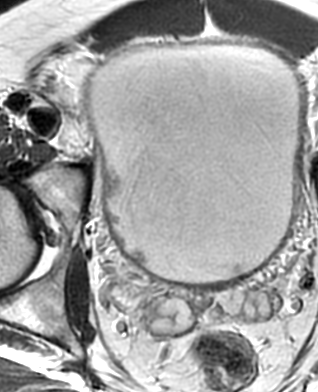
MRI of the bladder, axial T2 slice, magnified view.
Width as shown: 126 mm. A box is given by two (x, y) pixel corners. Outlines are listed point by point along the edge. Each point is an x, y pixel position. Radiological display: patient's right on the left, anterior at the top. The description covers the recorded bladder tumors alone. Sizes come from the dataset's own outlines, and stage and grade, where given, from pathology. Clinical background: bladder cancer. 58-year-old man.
Findings: There is a tumor to the patient's right of the midline, 41 x 10 mm on this image.
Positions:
- Tumor: outline (109, 168) (113, 169) (119, 180) (119, 188) (109, 197) (110, 209) (119, 216) (118, 222) (113, 227) (123, 238) (128, 251) (134, 248) (143, 251) (145, 256) (142, 263) (134, 263) (121, 252) (110, 228) (104, 208) (104, 188)
On pathology this was non-muscle-invasive (Ta, non-invasive papillary carcinoma) and high grade.